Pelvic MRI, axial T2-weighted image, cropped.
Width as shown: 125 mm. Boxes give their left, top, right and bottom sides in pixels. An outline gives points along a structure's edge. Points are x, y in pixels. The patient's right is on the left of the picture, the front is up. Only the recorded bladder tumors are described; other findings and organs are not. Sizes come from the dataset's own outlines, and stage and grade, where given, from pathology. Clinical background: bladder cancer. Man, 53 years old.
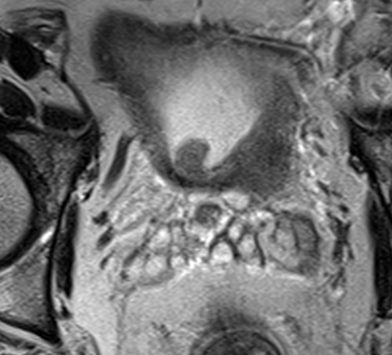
Findings: A tumor is seen; it measures 1.5 x 1.5 cm on this slice.
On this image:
- Tumor: outline (194, 137) (208, 137) (206, 165) (214, 169) (208, 178) (186, 178) (174, 169) (173, 157) (178, 143)
On pathology this was muscle-invasive (T2, invading muscle) and high grade.